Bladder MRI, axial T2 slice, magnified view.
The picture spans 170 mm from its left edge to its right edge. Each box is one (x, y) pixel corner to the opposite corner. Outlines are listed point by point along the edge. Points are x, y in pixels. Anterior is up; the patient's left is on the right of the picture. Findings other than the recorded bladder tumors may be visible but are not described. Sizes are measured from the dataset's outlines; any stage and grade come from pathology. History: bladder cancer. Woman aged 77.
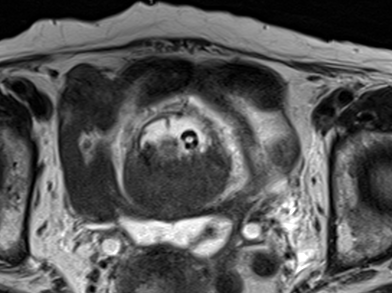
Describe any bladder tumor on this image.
A bladder mass is seen; it measures 5.1 x 4.7 cm on this slice.
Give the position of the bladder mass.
Outline 206,120 213,121 231,151 232,163 219,196 202,210 170,218 138,210 123,189 130,138 137,130 141,130 141,146 146,140 174,136 186,151 203,137.
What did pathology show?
Recorded pathology: muscle-invasive, T4.